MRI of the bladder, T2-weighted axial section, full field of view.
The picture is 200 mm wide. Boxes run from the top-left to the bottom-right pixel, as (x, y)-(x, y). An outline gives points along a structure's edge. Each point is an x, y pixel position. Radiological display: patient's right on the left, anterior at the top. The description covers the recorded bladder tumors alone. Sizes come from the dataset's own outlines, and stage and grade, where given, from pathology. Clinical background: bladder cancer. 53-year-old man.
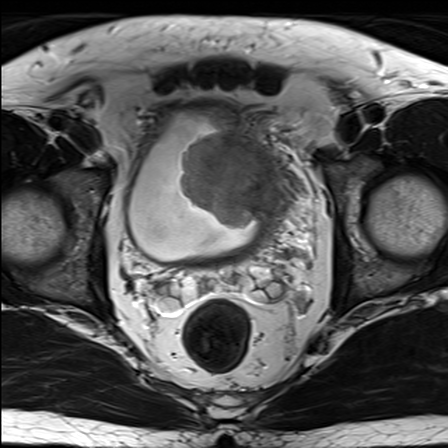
There is a bladder mass, 50 x 38 mm on this image.
The bladder mass occupies outline (220, 129) (228, 143) (249, 153) (277, 198) (269, 216) (252, 219) (240, 228) (226, 227) (207, 210) (192, 206) (179, 189) (181, 153) (199, 136).
Pathology result: pT2, invading muscle; high grade.